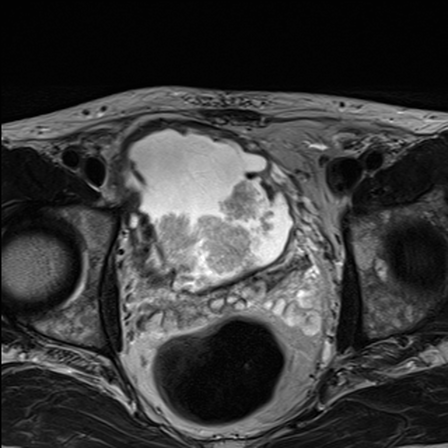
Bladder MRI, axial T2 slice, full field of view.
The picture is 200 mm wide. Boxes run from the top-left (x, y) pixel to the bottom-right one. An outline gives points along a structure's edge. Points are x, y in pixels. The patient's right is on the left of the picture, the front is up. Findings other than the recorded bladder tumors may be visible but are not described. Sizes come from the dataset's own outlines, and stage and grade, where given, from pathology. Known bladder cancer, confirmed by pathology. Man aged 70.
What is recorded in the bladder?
A bladder mass is seen; it measures 62 x 42 mm on this slice.
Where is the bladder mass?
Box (146, 176) to (272, 292).
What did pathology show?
Pathology: non-muscle-invasive bladder cancer, pTa, high grade.